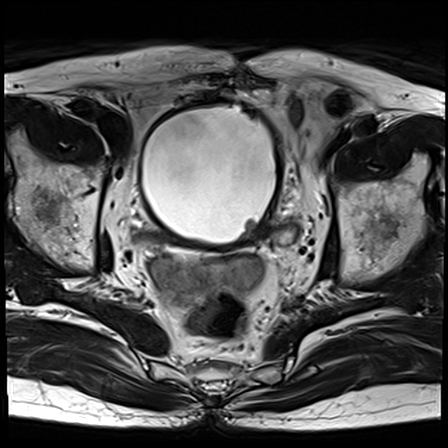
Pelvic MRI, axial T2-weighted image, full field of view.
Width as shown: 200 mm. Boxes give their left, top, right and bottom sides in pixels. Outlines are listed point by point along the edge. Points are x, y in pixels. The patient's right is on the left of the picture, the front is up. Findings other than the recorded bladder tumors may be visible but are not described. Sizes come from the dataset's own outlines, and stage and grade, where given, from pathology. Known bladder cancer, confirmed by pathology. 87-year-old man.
There is a bladder mass, 13 x 7 mm on this image.
The bladder mass occupies box left=237, top=218, right=257, bottom=240.
On pathology this was non-muscle-invasive (T1, invading subepithelial connective tissue) and high grade.